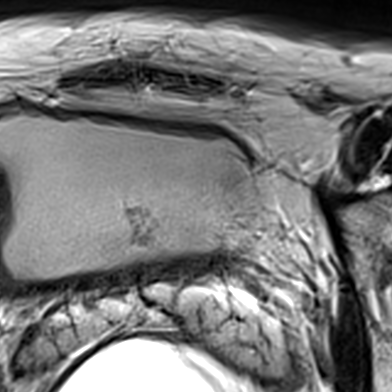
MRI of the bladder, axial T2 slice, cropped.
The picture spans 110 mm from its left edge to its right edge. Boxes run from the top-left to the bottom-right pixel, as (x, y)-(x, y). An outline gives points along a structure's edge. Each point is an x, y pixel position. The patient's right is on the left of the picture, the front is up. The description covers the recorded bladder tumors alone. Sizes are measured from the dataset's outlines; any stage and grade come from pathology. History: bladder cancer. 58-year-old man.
Findings: There is a tumor, 1.6 x 1.1 cm on this image.
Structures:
- Tumor: outline (126, 202) (145, 207) (160, 221) (153, 231) (158, 238) (155, 246) (131, 243) (131, 221) (126, 214)
Pathology recorded a low-grade, non-muscle-invasive tumor (pTa).